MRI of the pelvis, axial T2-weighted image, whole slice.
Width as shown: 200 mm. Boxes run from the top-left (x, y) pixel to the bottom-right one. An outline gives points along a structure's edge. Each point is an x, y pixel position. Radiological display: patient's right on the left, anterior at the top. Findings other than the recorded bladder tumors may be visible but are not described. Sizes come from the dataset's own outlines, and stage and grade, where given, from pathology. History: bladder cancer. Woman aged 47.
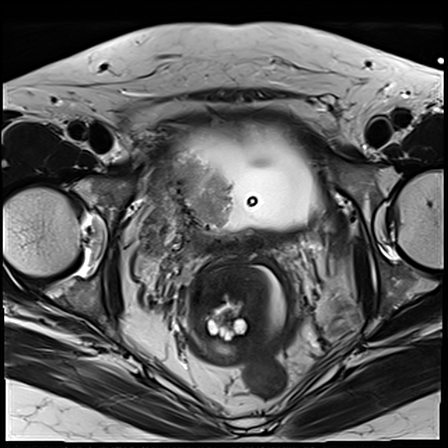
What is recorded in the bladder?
A bladder tumor measures 4.4 x 2.5 cm in this plane. It is larger on other slices.
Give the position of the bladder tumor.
Outline 181,146 191,146 203,163 216,165 233,181 233,206 223,224 227,231 198,226 172,184 172,153.